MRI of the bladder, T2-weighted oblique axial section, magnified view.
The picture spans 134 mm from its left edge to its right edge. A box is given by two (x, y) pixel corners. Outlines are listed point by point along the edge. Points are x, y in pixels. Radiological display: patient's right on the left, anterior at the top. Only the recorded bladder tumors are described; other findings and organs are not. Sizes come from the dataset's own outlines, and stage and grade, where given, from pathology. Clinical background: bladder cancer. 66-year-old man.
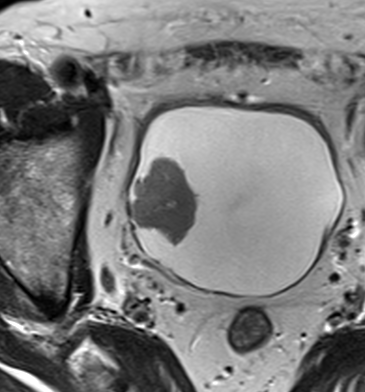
A bladder mass is seen to the patient's right of the midline; it measures 3.4 x 2.6 cm on this slice.
The bladder mass lies at box (131, 157)-(195, 244).
On pathology this was non-muscle-invasive (Ta, non-invasive papillary carcinoma) and low grade.